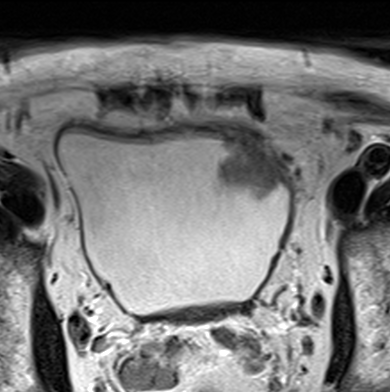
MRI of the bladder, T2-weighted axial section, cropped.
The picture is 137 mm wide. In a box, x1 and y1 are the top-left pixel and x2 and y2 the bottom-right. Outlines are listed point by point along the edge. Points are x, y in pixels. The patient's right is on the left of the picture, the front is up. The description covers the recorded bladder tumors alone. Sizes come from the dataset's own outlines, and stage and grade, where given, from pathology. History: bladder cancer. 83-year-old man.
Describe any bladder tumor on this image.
A bladder tumor is seen; it measures 25 x 19 mm on this slice.
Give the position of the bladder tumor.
Box x1=218 y1=139 x2=277 y2=199.